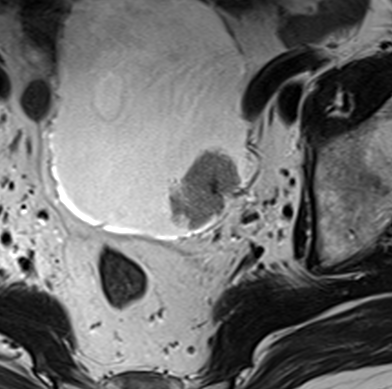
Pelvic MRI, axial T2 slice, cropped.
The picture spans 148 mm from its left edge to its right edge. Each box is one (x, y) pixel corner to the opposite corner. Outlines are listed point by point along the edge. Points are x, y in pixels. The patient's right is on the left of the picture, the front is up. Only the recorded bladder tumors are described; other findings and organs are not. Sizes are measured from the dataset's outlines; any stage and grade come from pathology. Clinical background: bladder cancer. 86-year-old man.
There is a bladder tumor on the patient's left, 35 x 25 mm on this image.
Bladder tumor: box (166, 147) to (239, 230).
Pathology result: pT1, invading subepithelial connective tissue; high grade.